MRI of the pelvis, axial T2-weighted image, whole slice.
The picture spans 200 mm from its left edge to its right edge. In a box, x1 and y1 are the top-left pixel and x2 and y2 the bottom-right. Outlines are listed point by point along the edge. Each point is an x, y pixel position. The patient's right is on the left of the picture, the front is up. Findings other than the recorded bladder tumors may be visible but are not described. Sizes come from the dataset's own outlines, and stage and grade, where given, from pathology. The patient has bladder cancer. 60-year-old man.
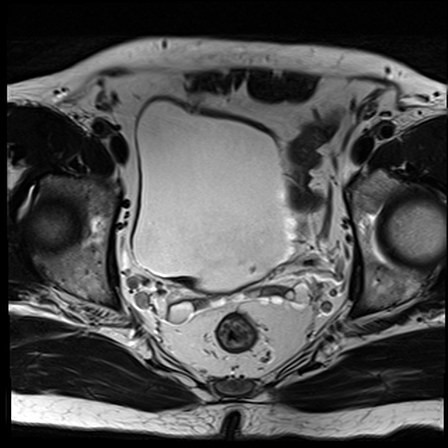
The bladder tumor lies at box x1=248 y1=263 x2=255 y2=273.
A bladder tumor is seen; it measures 5 x 3 mm on this slice. Its largest section is on another slice.